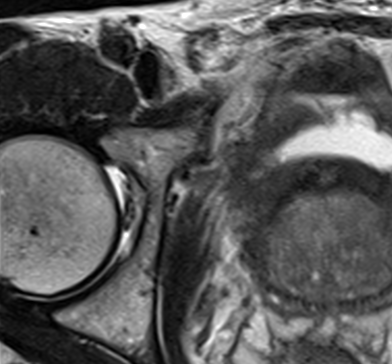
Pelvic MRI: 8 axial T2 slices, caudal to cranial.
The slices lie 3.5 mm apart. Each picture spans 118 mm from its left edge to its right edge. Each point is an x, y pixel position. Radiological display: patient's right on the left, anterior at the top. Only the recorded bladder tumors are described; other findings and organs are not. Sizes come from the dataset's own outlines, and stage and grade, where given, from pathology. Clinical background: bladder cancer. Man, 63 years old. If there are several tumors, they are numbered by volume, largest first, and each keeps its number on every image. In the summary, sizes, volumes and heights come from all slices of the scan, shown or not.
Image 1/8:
The slice passes just below the recorded tumor.
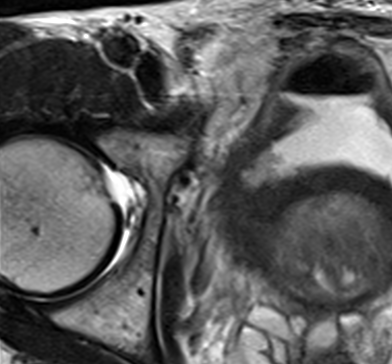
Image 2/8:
A bladder mass on the patient's right measures 16 x 8 mm in this plane. It is larger on other slices. Position: bladder mass (261, 170).
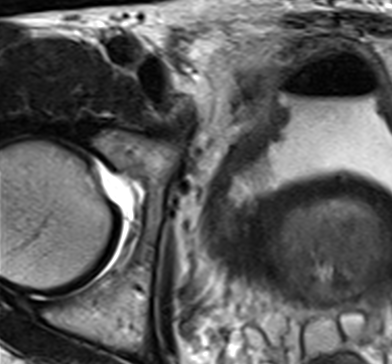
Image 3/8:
There is a bladder mass on the patient's right, 14 x 9 mm on this image. This slice lies below its largest section. Position: bladder mass (257, 177).
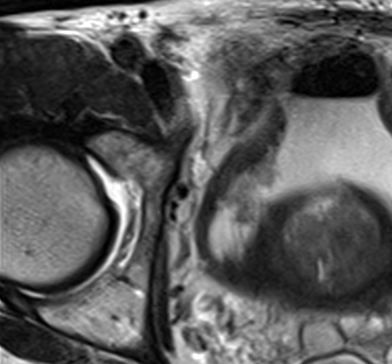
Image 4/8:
A bladder mass on the patient's right measures 27 x 13 mm in this plane. Position: bladder mass (241, 201).
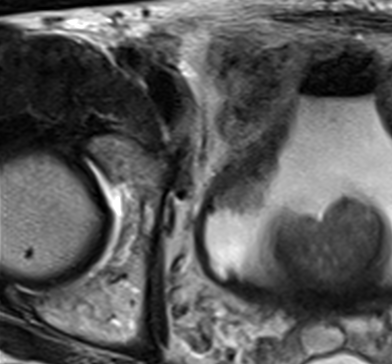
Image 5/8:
A bladder mass on the patient's right measures 25 x 13 mm in this plane. Position: bladder mass (247, 197).
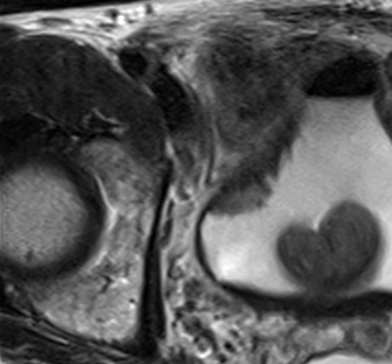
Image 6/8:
There is a bladder mass on the patient's right, 20 x 11 mm on this image. Position: bladder mass (253, 193).
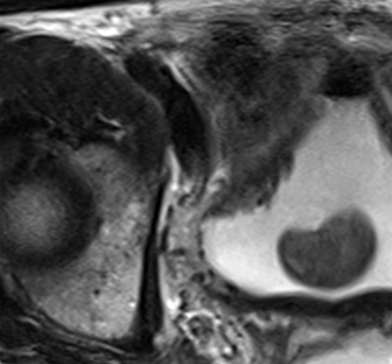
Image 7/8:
There is a bladder mass on the patient's right, 22 x 8 mm on this image. Position: bladder mass (257, 193).
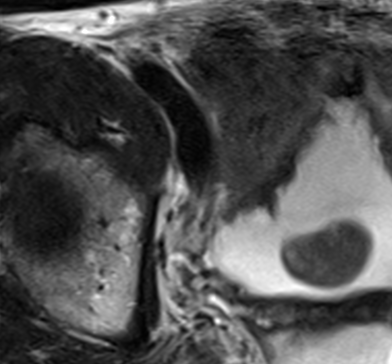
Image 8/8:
This image lies above the recorded tumor.
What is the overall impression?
There is one recorded bladder tumor. The tumor: 27 x 13 x 21 mm on the patient's right, about 3 mL; largest cross-section at or near image 4. Pathology: non-muscle-invasive bladder cancer, pT1, high grade.